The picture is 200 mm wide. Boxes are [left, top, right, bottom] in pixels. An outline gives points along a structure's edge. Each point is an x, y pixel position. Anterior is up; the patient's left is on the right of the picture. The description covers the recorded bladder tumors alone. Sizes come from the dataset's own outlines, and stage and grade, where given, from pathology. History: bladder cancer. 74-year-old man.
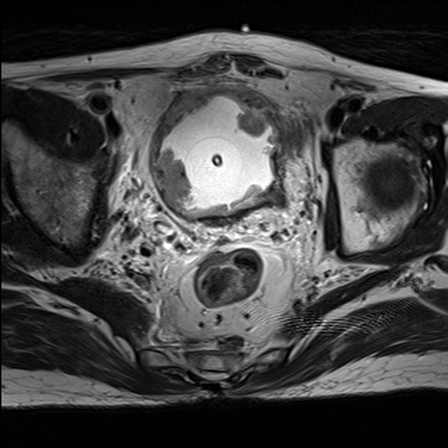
Pelvic MRI, axial T2 slice, full field of view.
Two tumor areas are recorded; sizes are in this plane. Area 1: 52 x 27 mm. Area 2: 15 x 14 mm.
Tumor area 1 lies at outline 167,147 177,160 182,160 191,182 191,188 184,196 184,205 186,207 226,205 251,184 259,184 265,191 265,196 230,214 212,213 198,216 200,221 189,219 175,212 165,202 156,178 158,153.
Tumor area 2: box [235, 105, 265, 136].
Each is recorded as non-muscle-invasive (pT1), high grade.